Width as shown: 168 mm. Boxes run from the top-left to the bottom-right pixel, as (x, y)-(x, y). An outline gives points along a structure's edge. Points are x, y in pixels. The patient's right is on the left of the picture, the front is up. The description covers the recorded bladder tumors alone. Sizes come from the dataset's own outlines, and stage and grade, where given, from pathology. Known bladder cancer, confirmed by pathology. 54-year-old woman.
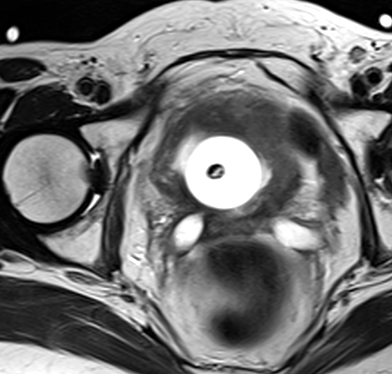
MRI of the pelvis, T2-weighted axial section, cropped.
There is a bladder tumor, 45 x 40 mm on this image. Its largest section is on another slice.
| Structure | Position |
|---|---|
| bladder tumor | outline (223, 115) (245, 115) (261, 122) (301, 163) (301, 180) (290, 191) (247, 214) (229, 211) (252, 196) (265, 174) (265, 165) (250, 147) (229, 136) (216, 124) |